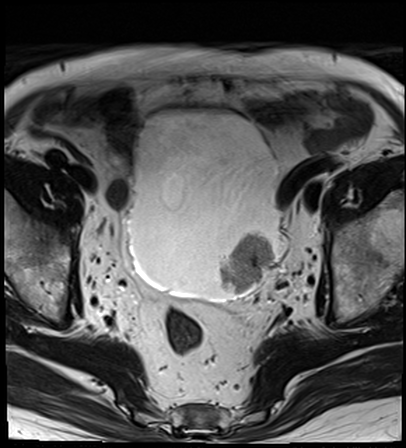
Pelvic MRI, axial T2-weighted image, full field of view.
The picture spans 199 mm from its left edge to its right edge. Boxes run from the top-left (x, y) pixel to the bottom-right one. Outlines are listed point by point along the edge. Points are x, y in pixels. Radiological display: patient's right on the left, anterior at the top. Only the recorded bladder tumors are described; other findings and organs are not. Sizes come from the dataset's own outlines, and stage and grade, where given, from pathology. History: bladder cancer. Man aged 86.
Structures:
- Mass: outline 247,231 262,233 273,251 273,259 269,270 256,283 234,294 231,287 221,290 217,277 217,258 230,256 233,247
A mass is seen to the patient's left of the midline; it measures 35 x 25 mm on this slice.
Pathology: non-muscle-invasive bladder cancer, pT1, high grade.